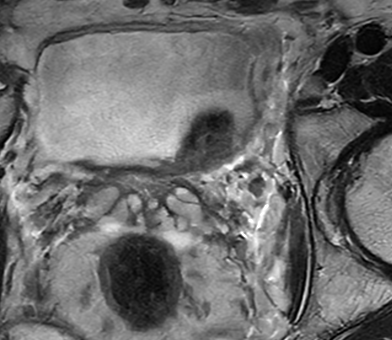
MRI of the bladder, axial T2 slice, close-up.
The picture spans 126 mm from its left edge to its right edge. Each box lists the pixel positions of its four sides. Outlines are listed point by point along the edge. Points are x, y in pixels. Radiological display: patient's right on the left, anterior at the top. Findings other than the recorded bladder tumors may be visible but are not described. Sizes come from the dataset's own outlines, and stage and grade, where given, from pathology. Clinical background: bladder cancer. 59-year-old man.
Bladder tumor: box left=154, top=132, right=234, bottom=172.
A bladder tumor to the patient's left of the midline measures 28 x 10 mm in this plane. This slice lies below its largest section.